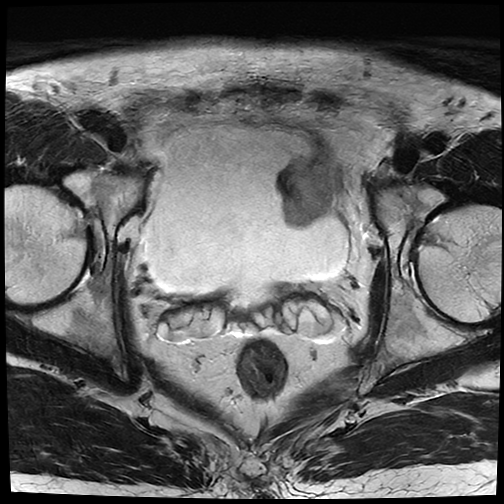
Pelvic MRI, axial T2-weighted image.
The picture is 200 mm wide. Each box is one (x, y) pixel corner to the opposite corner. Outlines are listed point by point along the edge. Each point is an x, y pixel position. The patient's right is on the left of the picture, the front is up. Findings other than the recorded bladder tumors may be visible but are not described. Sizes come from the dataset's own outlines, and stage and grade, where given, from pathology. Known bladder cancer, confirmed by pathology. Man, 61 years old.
A mass is seen to the patient's left of the midline; it measures 3.6 x 2.6 cm on this slice.
[{"name": "mass", "at": "outline 311,139 335,164 341,183 327,210 301,225 290,225 276,189 277,173 292,157 307,156"}]
Pathology recorded a high-grade, muscle-invasive tumor (pT3).